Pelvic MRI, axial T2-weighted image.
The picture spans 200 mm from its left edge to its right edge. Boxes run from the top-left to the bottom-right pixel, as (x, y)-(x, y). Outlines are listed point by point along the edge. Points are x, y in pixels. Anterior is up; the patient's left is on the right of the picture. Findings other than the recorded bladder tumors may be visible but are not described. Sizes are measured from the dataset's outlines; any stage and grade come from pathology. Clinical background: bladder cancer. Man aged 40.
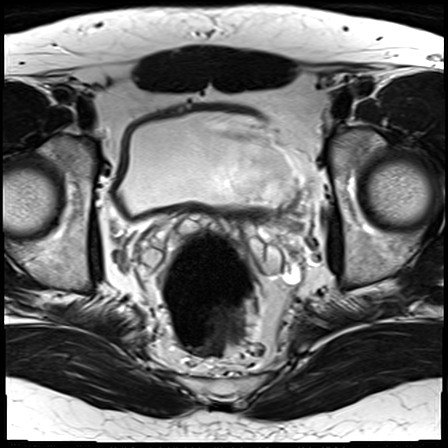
Findings: Two tumor areas are recorded; sizes are in this plane. Area 1: 4 x 4 mm, above its largest section. Area 2: 5 x 3 mm to the patient's left of the midline.
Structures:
- Tumor area 1: box (244, 196)-(250, 203)
- Tumor area 2: box (253, 196)-(264, 201)